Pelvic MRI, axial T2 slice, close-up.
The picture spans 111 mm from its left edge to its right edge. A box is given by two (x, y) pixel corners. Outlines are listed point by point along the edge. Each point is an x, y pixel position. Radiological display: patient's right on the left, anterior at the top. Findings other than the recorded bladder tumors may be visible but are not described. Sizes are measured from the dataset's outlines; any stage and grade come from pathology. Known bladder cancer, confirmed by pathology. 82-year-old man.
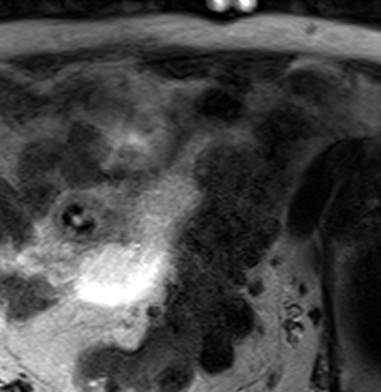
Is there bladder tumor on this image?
A tumor measures 24 x 17 mm in this plane.
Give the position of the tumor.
Box (122, 180)-(196, 235).
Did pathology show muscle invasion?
Pathology result: pT2, invading muscle; high grade.